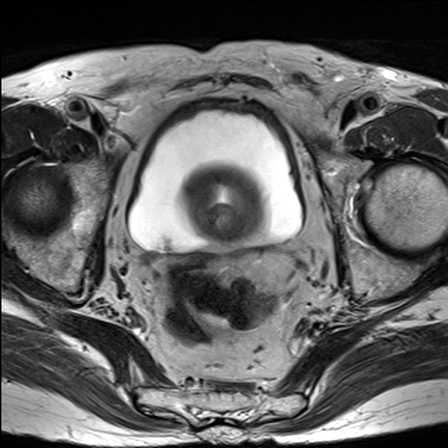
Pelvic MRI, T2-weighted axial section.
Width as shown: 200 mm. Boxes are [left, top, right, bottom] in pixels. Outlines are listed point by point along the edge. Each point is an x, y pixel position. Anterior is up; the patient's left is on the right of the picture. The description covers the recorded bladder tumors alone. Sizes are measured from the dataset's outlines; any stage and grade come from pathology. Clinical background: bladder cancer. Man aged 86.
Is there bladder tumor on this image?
A bladder tumor is seen to the patient's right of the midline; it measures 9 x 7 mm on this slice. This slice lies below its largest section.
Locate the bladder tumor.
Box [161, 234, 175, 251].